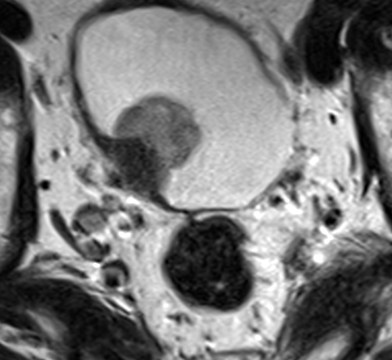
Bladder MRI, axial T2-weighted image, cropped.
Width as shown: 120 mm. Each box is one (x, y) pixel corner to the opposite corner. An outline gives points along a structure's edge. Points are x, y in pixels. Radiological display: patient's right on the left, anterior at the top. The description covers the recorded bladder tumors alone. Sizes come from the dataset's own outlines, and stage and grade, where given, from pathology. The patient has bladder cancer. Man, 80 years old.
There is a mass, 3.0 x 2.7 cm on this image.
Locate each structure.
The mass lies at box (113, 92) to (200, 189).
On pathology this was muscle-invasive (T2, invading muscle) and high grade.